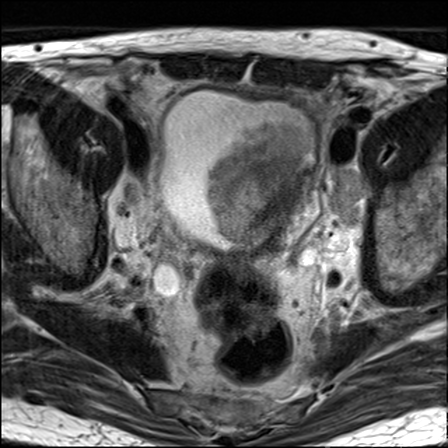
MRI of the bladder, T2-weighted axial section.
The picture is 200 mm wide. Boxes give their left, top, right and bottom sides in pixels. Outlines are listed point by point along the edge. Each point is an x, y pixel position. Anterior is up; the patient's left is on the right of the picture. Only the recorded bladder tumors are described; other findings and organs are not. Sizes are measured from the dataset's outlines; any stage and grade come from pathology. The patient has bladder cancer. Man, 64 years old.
A bladder tumor measures 6.2 x 4.1 cm in this plane.
Bladder tumor: outline (276, 119) (293, 122) (312, 136) (304, 171) (289, 188) (282, 220) (265, 245) (231, 242) (205, 203) (206, 172) (242, 132).
Pathology result: pT3, invading perivesical tissue; high grade.